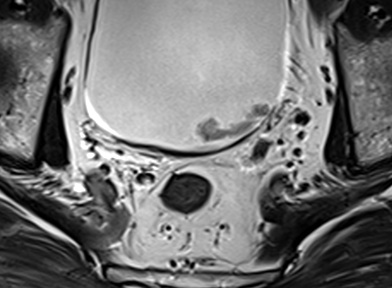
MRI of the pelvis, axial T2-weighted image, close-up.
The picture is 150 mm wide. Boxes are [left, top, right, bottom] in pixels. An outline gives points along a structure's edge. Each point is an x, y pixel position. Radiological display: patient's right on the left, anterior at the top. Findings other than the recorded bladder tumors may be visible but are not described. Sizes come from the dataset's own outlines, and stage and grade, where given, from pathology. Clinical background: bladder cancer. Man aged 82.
There is a bladder tumor, 32 x 12 mm on this image.
[{"name": "bladder tumor", "at": "outline 261,103 271,107 268,113 251,129 235,137 203,144 201,137 194,134 196,124 209,115 221,122 221,129 227,129 230,124 242,122 252,112 252,108"}]
On pathology this was non-muscle-invasive (Ta, non-invasive papillary carcinoma) and low grade.